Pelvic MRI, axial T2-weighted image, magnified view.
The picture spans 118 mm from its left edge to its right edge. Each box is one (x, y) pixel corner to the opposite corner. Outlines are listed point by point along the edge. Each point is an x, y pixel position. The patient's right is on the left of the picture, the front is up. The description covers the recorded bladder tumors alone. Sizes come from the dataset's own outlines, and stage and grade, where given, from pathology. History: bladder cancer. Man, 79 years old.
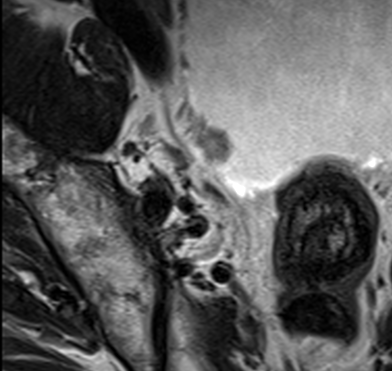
A bladder mass on the patient's right measures 12 x 12 mm in this plane.
The bladder mass occupies outline 204,125 221,127 229,138 227,154 219,154 211,163 206,161 204,150 192,144 194,136.
On pathology this was non-muscle-invasive (Ta, non-invasive papillary carcinoma) and low grade.